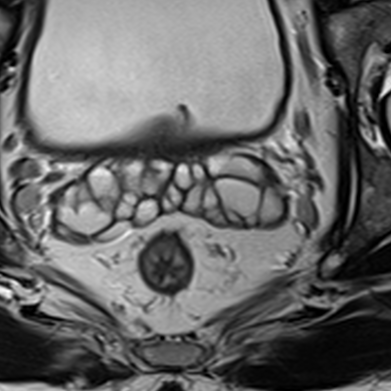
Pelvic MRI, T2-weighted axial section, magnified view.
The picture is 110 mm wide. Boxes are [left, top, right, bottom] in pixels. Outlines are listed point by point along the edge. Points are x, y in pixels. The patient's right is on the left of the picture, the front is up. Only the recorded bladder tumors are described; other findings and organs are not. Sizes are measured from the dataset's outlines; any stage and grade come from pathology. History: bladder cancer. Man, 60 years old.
A mass measures 8 x 5 mm in this plane. It is larger on other slices.
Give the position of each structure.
Mass: box [176, 105, 193, 130].